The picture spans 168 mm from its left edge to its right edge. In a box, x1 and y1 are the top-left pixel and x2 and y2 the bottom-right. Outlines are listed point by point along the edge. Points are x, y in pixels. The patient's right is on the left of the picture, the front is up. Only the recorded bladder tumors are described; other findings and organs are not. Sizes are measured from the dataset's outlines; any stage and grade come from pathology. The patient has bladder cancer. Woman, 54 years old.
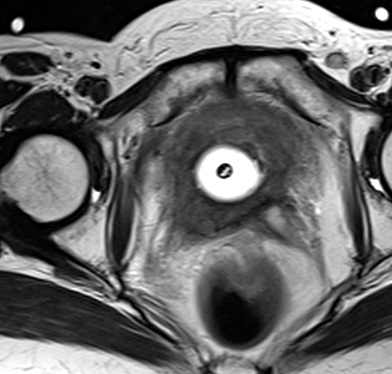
Pelvic MRI, axial T2-weighted image, cropped.
A tumor is seen; it measures 6.5 x 5.6 cm on this slice.
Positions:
- Tumor: outline 198,105 265,109 298,136 299,145 276,209 221,232 202,232 173,218 163,189 163,149 182,118
Recorded pathology: muscle-invasive, T4.